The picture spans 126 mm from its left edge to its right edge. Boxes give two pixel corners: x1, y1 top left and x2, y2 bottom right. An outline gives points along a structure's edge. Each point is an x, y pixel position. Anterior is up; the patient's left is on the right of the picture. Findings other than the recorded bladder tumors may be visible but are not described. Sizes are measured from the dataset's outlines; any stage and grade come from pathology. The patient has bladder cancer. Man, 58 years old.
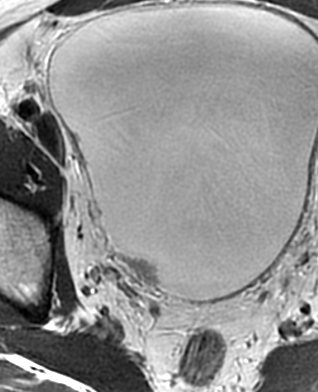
MRI of the bladder, axial T2-weighted image, magnified view.
There is a bladder mass to the patient's right of the midline, 2.1 x 0.7 cm on this image. It is larger on other slices.
[{"name": "bladder mass", "at": "outline 117,254 134,256 155,266 160,274 160,284 151,285 148,282 129,262 118,258"}]